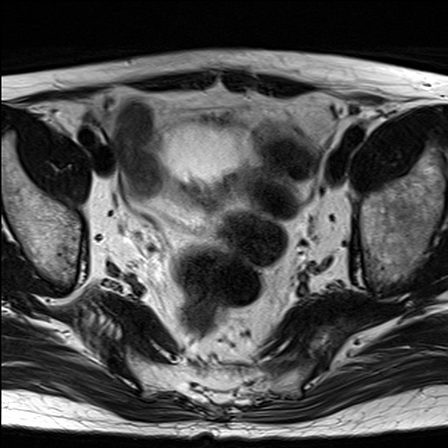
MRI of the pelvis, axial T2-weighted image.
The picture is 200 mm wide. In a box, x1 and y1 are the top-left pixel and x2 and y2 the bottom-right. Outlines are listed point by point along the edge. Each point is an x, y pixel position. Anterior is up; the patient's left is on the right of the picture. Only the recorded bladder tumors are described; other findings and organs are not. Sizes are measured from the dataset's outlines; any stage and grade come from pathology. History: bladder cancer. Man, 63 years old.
Findings: A bladder mass is seen; it measures 40 x 24 mm on this slice. Its largest section is on another slice.
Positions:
- Bladder mass: box x1=179 y1=158 x2=265 y2=213